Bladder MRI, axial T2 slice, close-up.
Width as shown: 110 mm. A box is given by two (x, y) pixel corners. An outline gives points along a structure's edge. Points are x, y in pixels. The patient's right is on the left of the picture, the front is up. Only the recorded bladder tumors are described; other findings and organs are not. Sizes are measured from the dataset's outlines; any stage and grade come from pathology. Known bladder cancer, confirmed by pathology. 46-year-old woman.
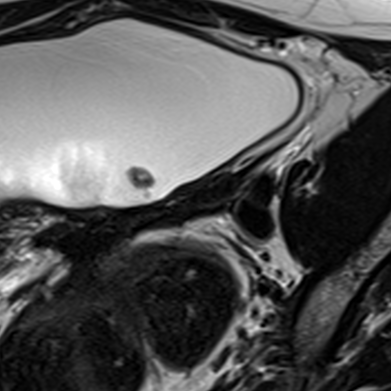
Findings: A bladder tumor measures 1.2 x 0.8 cm in this plane.
Positions:
- Bladder tumor: box (125, 165)-(155, 202)
Recorded pathology: non-muscle-invasive, Ta.